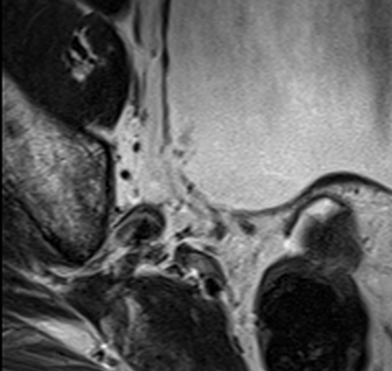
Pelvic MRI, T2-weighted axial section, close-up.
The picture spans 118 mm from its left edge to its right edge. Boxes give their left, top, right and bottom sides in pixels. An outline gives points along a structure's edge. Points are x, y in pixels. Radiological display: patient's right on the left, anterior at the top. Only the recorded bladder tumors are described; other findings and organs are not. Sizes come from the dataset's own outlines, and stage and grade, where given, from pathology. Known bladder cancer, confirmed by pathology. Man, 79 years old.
A mass on the patient's right measures 9 x 4 mm in this plane. This slice lies below its largest section.
The mass lies at outline (190, 119) (194, 119) (194, 125) (188, 134) (188, 144) (179, 144) (177, 142).